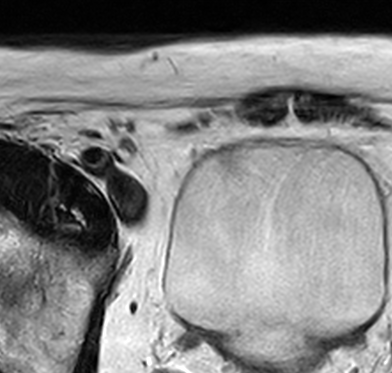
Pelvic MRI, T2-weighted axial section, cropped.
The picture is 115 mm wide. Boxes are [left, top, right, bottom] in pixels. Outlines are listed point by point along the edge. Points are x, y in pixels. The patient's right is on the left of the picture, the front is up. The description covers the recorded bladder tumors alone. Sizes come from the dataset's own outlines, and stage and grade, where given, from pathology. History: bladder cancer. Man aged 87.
The bladder tumor is seen at box [216, 149, 245, 172].
There is a bladder tumor, 9 x 8 mm on this image.
Pathology: non-muscle-invasive bladder cancer, pTa, low grade.